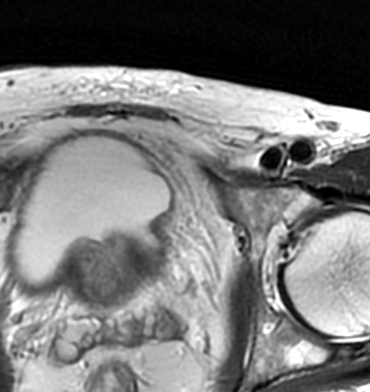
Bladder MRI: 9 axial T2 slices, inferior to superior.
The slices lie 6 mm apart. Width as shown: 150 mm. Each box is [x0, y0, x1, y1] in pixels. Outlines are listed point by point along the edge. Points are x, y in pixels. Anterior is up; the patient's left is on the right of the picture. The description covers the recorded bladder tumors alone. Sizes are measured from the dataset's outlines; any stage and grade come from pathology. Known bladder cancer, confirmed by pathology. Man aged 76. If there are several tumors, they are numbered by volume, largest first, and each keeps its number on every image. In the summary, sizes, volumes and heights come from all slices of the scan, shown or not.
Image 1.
This image lies below the recorded tumor.
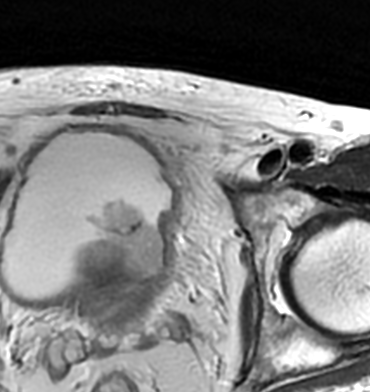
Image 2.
There is a bladder tumor, 38 x 32 mm on this image. This slice lies below its largest section. Position: bladder tumor box [85, 201, 174, 280].
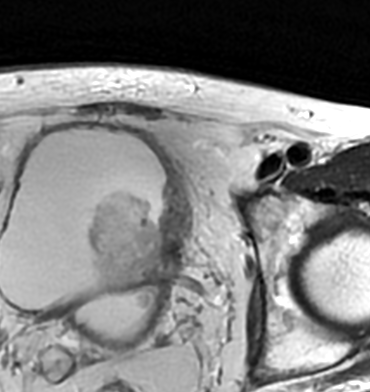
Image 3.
There is a bladder tumor, 55 x 46 mm on this image. Position: bladder tumor box [90, 173, 190, 304].
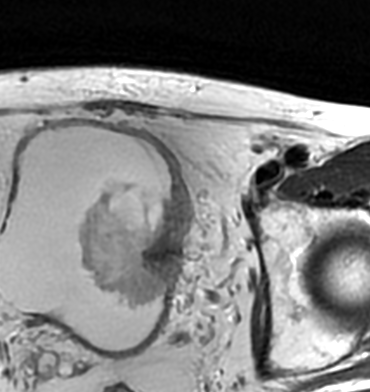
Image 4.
There is a bladder tumor, 58 x 42 mm on this image. Position: bladder tumor box [78, 170, 195, 302].
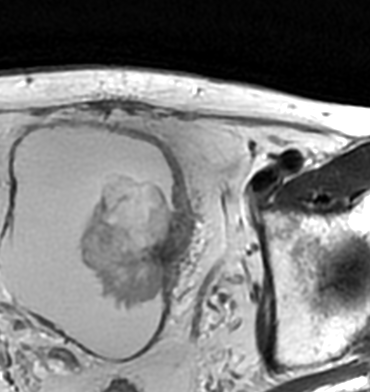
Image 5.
There is a bladder tumor, 55 x 46 mm on this image. Position: bladder tumor box [81, 173, 191, 307].
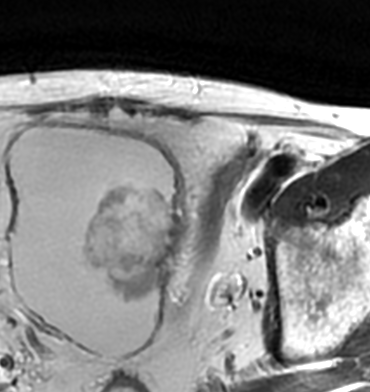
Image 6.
A bladder tumor measures 48 x 42 mm in this plane. Position: bladder tumor box [83, 184, 184, 301].
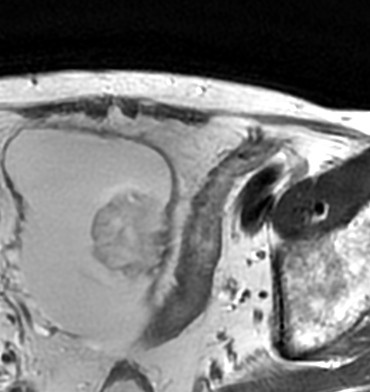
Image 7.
A bladder tumor is seen; it measures 38 x 33 mm on this slice. Position: bladder tumor box [90, 187, 172, 276].
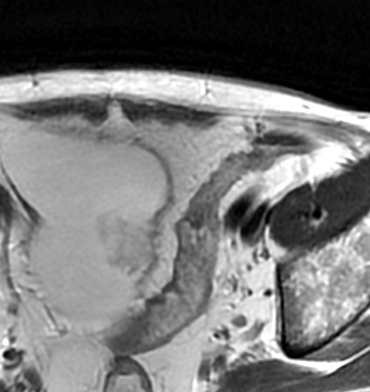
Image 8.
There is a bladder tumor, 30 x 24 mm on this image. This slice lies above its largest section. Position: bladder tumor box [97, 210, 155, 275].
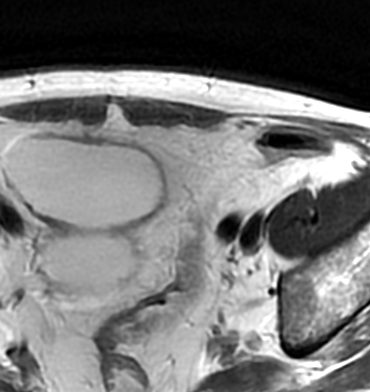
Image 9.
The slice passes just above the recorded tumor.
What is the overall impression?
A single bladder tumor is recorded. The tumor: 55 x 46 x 42 mm, about 47 mL; largest cross-section at or near image 5. Pathology: muscle-invasive bladder cancer, pT2, high grade.